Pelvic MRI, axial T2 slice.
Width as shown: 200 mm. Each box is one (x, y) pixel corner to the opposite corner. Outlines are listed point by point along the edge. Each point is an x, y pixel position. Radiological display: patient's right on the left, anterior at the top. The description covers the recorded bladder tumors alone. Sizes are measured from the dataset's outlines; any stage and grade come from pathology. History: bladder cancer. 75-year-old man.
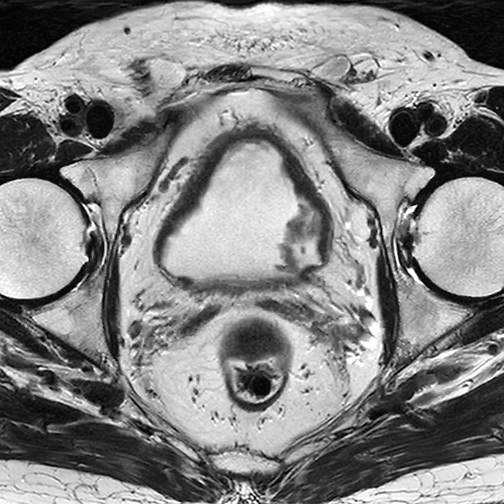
There is a bladder mass on the patient's left, 30 x 15 mm on this image.
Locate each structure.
The bladder mass lies at outline 296,200 308,202 320,214 320,229 303,244 298,242 289,244 289,256 300,269 300,273 282,272 275,268 281,260 273,253 273,248 281,242 282,231 296,212.
On pathology this was muscle-invasive (T2, invading muscle) and high grade.